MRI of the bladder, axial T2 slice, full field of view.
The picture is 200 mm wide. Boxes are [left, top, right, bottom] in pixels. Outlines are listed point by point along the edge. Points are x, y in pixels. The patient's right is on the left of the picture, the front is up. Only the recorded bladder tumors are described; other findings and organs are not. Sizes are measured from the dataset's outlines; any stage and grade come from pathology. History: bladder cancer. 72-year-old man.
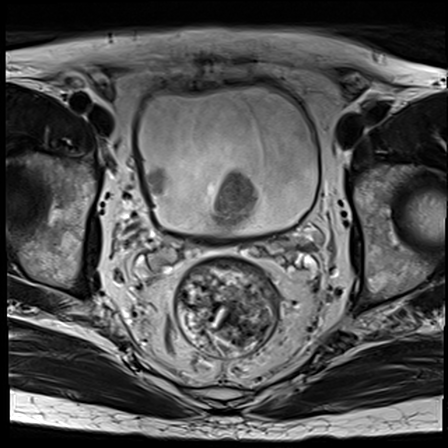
There is a bladder mass to the patient's right of the midline, 13 x 12 mm on this image. It is larger on other slices.
[{"name": "bladder mass", "at": "outline 158,168 165,170 165,193 153,193 144,179 144,175"}]